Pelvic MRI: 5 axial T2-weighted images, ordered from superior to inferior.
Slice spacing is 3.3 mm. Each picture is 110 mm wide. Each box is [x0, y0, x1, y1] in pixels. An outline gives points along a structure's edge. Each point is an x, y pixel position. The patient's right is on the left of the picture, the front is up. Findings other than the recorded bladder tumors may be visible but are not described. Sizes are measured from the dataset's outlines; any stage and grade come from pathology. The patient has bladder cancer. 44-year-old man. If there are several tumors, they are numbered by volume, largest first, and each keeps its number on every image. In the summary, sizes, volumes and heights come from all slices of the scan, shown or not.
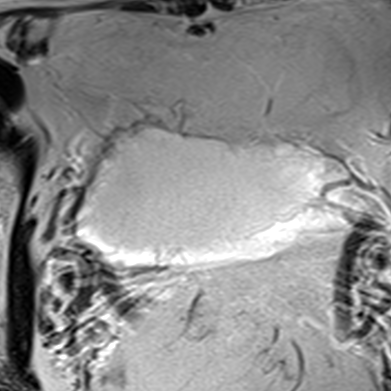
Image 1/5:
The slice passes just above the recorded tumor.
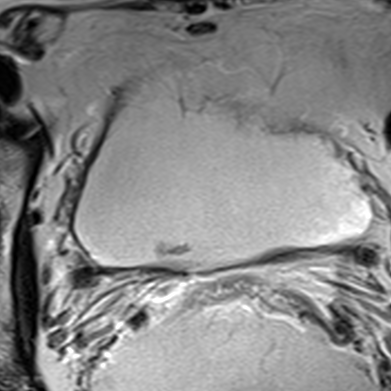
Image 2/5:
A mass measures 1.1 x 0.4 cm in this plane. Position: mass box [154, 243, 191, 255].
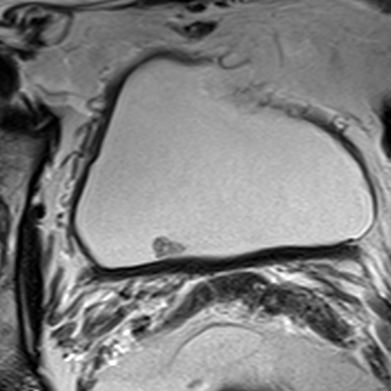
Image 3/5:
There is a mass, 1.0 x 0.7 cm on this image. Position: mass box [149, 234, 184, 257].
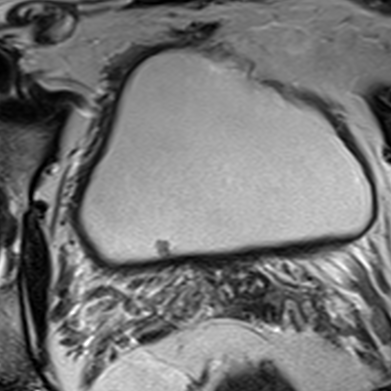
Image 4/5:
A mass on the patient's right measures 7 x 6 mm in this plane. Position: mass box [154, 238, 171, 257].
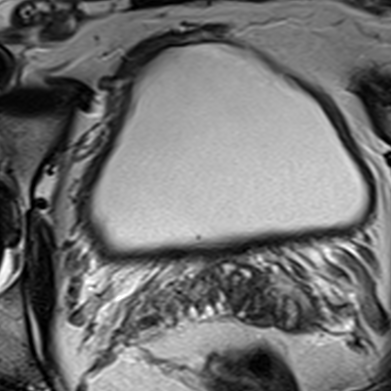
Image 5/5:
This image lies below the recorded tumor.
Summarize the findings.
A single bladder tumor is recorded. The tumor: 1.0 x 0.7 cm; largest cross-section at or near image 3. Pathology: non-muscle-invasive bladder cancer, pTa, low grade.